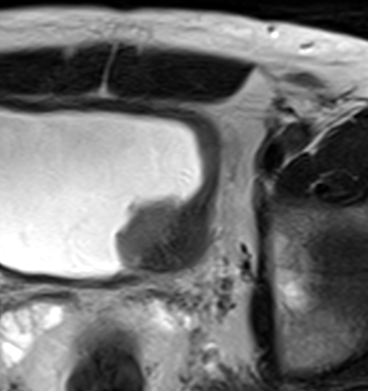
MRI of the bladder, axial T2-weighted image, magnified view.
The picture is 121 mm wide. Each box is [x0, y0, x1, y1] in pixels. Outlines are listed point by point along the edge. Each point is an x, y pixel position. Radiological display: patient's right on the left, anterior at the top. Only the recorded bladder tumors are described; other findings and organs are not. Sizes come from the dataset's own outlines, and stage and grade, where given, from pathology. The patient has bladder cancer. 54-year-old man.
Positions:
- Bladder mass: box [113, 196, 205, 268]
A bladder mass is seen on the patient's left; it measures 34 x 25 mm on this slice.
Pathology: muscle-invasive bladder cancer, pT2, high grade.